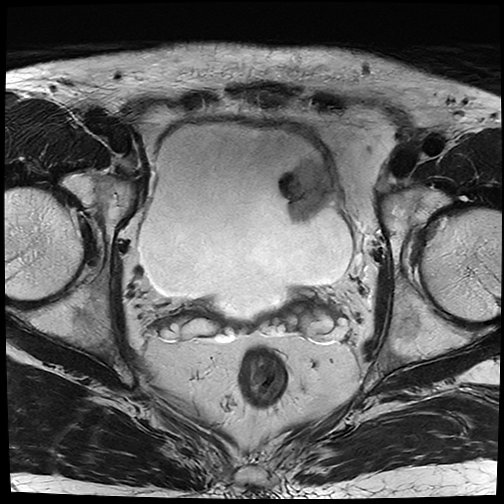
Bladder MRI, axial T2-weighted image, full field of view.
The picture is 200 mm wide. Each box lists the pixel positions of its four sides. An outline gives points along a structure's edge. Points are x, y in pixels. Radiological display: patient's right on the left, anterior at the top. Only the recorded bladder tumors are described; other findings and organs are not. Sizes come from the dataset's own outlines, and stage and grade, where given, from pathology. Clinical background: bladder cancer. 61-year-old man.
There is a mass to the patient's left of the midline, 27 x 22 mm on this image.
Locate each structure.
Mass: outline (303, 156) (312, 157) (328, 167) (333, 192) (309, 220) (295, 221) (289, 212) (289, 201) (279, 188) (279, 180) (281, 174) (292, 170).
Pathology recorded a high-grade, muscle-invasive tumor (pT3).